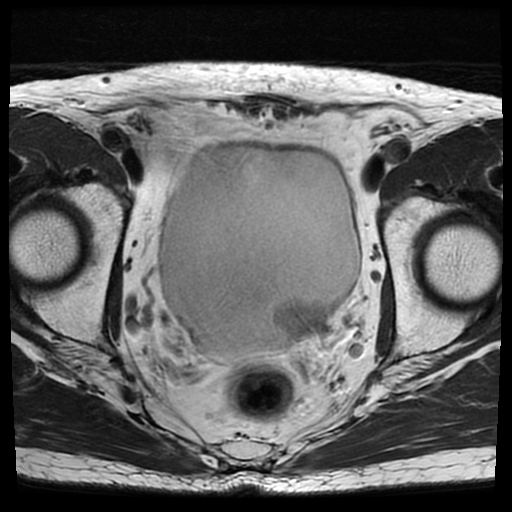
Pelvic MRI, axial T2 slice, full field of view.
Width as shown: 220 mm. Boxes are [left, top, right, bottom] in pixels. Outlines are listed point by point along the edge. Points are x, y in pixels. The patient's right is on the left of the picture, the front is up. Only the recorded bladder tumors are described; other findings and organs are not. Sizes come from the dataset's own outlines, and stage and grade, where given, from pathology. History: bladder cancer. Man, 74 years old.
A mass is seen to the patient's left of the midline; it measures 3.4 x 1.7 cm on this slice.
The mass lies at outline 346,291 345,298 336,309 311,332 303,333 292,339 286,331 277,326 273,319 274,309 288,300 315,299 324,301.
Pathology result: pT2, invading muscle; high grade.